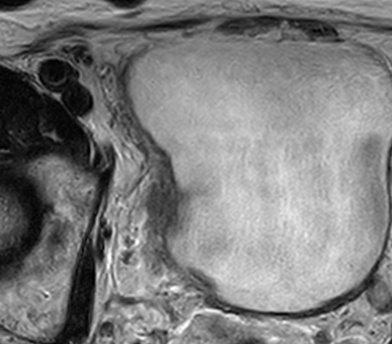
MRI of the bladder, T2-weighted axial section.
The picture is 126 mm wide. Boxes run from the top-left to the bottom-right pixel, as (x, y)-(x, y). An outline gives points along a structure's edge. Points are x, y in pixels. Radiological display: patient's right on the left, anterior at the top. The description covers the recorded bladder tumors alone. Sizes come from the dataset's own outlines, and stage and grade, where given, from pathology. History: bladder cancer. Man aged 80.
[{"name": "bladder tumor", "at": "box (141, 153)-(179, 234)"}]
A bladder tumor on the patient's right measures 27 x 12 mm in this plane. Its largest section is on another slice.